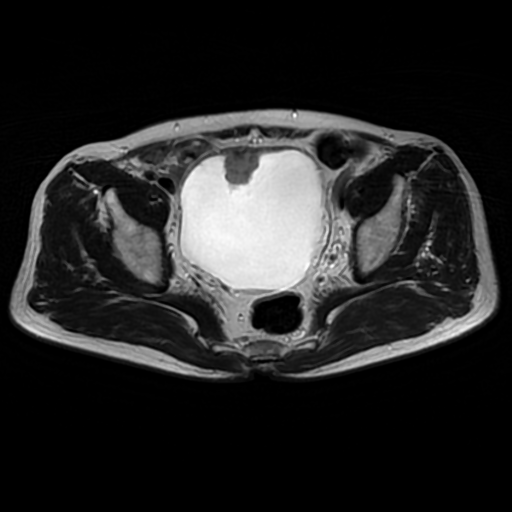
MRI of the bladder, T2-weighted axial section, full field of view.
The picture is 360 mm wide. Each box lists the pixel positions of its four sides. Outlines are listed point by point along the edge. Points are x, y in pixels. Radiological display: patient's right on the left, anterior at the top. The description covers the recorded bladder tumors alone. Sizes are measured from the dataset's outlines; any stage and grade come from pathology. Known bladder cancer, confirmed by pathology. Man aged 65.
A tumor is seen; it measures 37 x 26 mm on this slice.
[{"name": "tumor", "at": "outline (246, 148) (257, 150) (256, 156) (259, 158) (257, 168) (250, 171) (250, 180) (234, 185) (228, 192) (229, 182) (226, 179) (226, 169) (224, 167) (224, 159) (227, 151) (233, 149) (242, 154)"}]
Pathology: muscle-invasive bladder cancer, pT2, low grade.